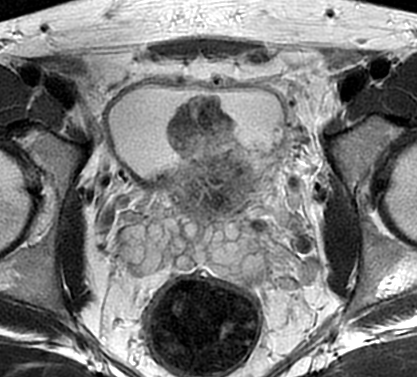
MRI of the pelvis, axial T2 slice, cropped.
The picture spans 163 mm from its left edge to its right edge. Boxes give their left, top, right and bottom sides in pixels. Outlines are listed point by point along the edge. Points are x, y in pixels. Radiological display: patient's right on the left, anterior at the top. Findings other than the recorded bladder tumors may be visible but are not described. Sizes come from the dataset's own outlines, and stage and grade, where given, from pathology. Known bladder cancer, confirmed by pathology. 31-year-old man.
A bladder mass is seen; it measures 5.1 x 4.1 cm on this slice.
The bladder mass lies at outline (199, 94) (215, 95) (257, 159) (261, 194) (247, 213) (187, 217) (152, 180) (155, 166) (181, 156) (169, 143) (167, 127) (181, 104).
Pathology: muscle-invasive bladder cancer, pT4, high grade.